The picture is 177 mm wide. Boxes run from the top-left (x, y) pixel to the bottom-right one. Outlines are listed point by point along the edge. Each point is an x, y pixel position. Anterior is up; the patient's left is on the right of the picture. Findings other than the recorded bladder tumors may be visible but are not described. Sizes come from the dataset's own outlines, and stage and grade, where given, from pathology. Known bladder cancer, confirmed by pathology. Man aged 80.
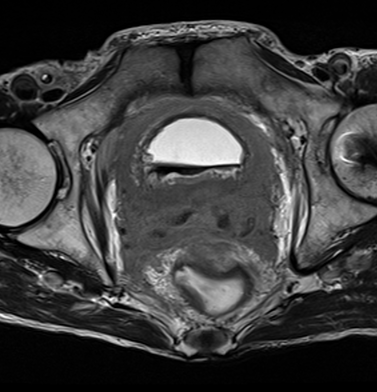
MRI of the bladder, axial T2 slice, cropped.
A bladder mass is seen; it measures 11.0 x 9.6 cm on this slice.
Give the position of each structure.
Bladder mass: box (100, 88) to (282, 315).
Pathology: muscle-invasive bladder cancer, pT4, high grade.